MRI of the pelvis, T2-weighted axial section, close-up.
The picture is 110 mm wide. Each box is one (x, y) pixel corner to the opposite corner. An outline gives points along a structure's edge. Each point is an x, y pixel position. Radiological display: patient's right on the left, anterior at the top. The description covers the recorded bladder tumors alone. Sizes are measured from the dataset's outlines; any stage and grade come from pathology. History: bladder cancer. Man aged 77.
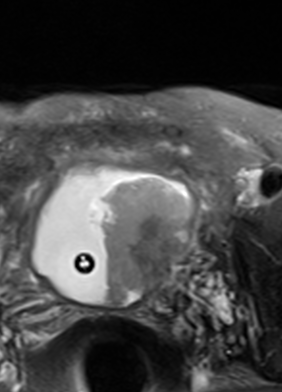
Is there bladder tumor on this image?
A mass is seen on the patient's left; it measures 52 x 40 mm on this slice.
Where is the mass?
Outline 145,178 164,182 191,199 187,230 172,274 147,293 135,293 114,303 103,292 103,288 106,292 106,209 101,197 112,187.
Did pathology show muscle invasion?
Pathology: muscle-invasive bladder cancer, pT4, high grade.